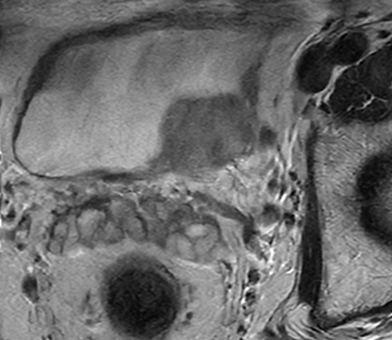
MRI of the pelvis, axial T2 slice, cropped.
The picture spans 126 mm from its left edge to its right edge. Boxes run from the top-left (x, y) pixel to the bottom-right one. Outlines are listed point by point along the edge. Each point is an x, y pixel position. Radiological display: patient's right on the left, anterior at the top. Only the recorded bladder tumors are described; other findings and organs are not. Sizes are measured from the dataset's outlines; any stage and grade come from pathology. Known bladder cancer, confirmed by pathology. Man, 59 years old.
A mass is seen to the patient's left of the midline; it measures 4.2 x 2.7 cm on this slice.
[{"name": "mass", "at": "box (145, 92) to (255, 175)"}]
Pathology recorded a high-grade, muscle-invasive tumor (pT3).